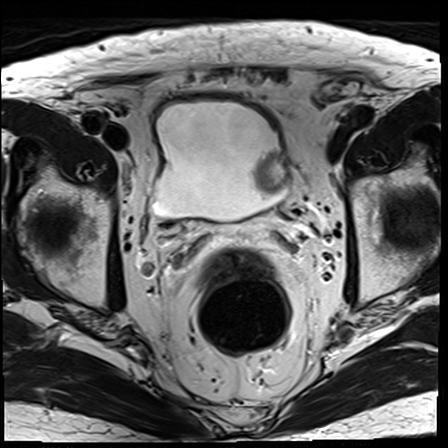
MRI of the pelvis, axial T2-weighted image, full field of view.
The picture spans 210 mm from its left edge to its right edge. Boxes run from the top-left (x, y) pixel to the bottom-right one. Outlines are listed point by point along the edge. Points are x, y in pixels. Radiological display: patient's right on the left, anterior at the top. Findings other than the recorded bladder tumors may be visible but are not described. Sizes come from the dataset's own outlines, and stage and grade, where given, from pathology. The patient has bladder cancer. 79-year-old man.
There are two recorded tumor areas on this image, sized in this plane. Area 1: 2.3 x 2.1 cm to the patient's left of the midline. Area 2: 5 x 3 mm to the patient's right of the midline.
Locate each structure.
Tumor area 1 lies at outline 275,147 282,151 291,178 282,191 266,193 254,185 248,174 259,156.
Tumor area 2 lies at box (167, 160) to (174, 168).
Each is recorded as non-muscle-invasive (pTa), low grade.